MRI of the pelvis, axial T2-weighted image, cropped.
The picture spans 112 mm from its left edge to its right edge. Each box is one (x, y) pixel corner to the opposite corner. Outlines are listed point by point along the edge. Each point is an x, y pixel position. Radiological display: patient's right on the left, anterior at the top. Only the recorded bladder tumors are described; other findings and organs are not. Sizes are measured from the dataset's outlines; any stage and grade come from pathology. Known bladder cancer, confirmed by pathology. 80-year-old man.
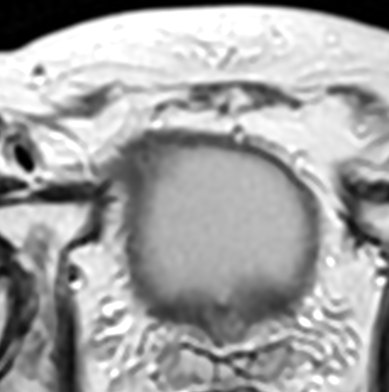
A tumor to the patient's right of the midline measures 1.3 x 1.3 cm in this plane. This slice lies below its largest section.
The tumor lies at outline 150,140 177,145 172,145 170,155 165,157 175,177 148,177 143,172 143,155 150,160 153,157.